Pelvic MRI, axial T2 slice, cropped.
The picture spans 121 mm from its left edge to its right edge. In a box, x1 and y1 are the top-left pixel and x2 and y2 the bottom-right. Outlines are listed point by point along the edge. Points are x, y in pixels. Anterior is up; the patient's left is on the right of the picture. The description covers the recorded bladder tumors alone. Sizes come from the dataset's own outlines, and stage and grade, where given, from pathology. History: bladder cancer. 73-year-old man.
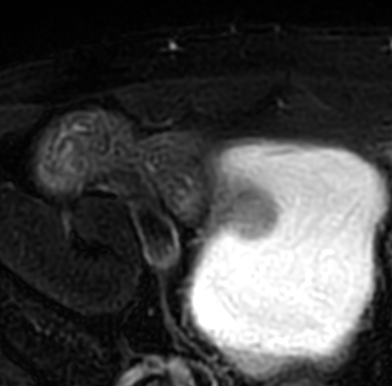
There is a bladder tumor, 3.1 x 2.0 cm on this image.
The bladder tumor occupies outline 218,151 221,155 221,166 227,183 233,187 237,178 242,178 258,193 269,195 275,202 275,210 284,220 280,227 265,229 246,240 240,239 239,223 227,223 216,229 216,220 212,212 214,183 208,170 208,160.
Pathology: non-muscle-invasive bladder cancer, pT1, high grade.